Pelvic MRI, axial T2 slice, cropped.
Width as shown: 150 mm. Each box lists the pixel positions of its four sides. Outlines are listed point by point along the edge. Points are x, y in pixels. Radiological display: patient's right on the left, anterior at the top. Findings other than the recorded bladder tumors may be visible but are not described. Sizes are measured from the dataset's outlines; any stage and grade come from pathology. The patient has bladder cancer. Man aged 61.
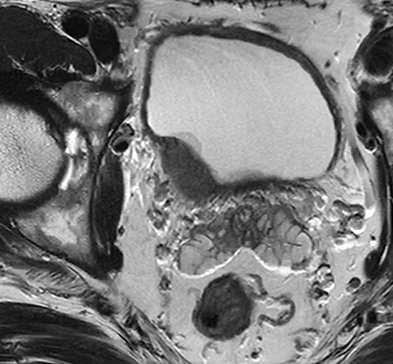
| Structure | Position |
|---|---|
| tumor | outline (163, 137) (183, 140) (192, 145) (213, 176) (214, 193) (192, 210) (185, 207) (162, 176) (159, 154) |
A tumor is seen on the patient's right; it measures 30 x 19 mm on this slice. Its largest section is on another slice.